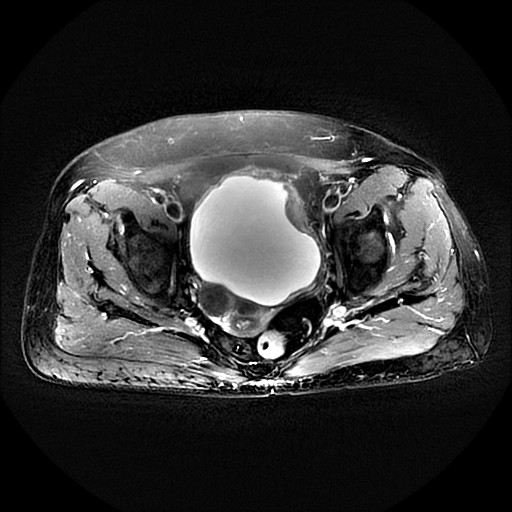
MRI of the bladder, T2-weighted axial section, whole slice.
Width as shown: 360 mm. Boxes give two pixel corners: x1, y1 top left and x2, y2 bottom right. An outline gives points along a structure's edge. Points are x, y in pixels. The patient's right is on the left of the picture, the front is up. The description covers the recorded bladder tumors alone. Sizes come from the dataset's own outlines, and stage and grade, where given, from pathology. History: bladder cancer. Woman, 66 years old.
There is a mass to the patient's left of the midline, 46 x 17 mm on this image.
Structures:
- Mass: outline 281,184 291,188 303,198 304,205 302,207 302,211 304,215 304,219 315,239 312,236 307,236 300,233 289,220 289,218 285,212 285,203 287,199 287,193 285,191 285,189 281,186
On pathology this was muscle-invasive (T2, invading muscle) and high grade.